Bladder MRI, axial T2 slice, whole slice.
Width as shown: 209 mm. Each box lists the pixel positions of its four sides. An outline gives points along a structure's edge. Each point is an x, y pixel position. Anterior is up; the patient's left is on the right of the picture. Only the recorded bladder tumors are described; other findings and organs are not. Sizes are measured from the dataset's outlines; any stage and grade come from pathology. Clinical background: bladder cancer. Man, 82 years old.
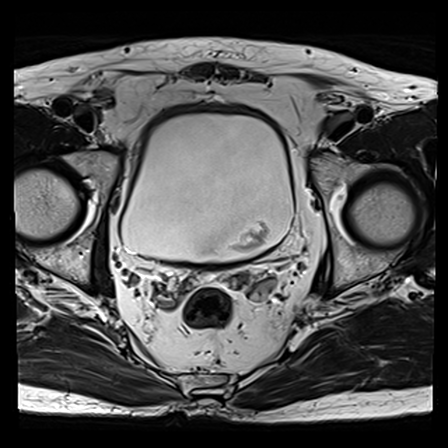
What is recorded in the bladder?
A bladder mass measures 22 x 13 mm in this plane.
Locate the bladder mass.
Outline (256, 219) (262, 219) (269, 230) (265, 237) (265, 242) (244, 254) (227, 248) (230, 244) (234, 244) (240, 238) (240, 234) (242, 231) (247, 231) (252, 227) (256, 231) (261, 227).
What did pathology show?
Pathology result: pTa, non-invasive papillary carcinoma; low grade.